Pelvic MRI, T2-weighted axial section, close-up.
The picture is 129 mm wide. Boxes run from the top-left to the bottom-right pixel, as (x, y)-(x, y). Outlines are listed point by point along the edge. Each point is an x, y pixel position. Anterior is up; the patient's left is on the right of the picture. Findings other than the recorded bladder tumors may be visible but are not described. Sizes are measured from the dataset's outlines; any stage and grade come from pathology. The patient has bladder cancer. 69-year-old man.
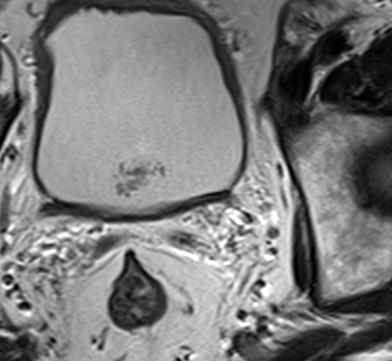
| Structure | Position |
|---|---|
| bladder tumor | outline (119, 163) (123, 163) (126, 169) (134, 169) (140, 163) (163, 163) (165, 176) (155, 171) (128, 196) (117, 196) (113, 186) (117, 178) (111, 176) (119, 171) |
A bladder tumor measures 20 x 12 mm in this plane. This slice lies above its largest section.